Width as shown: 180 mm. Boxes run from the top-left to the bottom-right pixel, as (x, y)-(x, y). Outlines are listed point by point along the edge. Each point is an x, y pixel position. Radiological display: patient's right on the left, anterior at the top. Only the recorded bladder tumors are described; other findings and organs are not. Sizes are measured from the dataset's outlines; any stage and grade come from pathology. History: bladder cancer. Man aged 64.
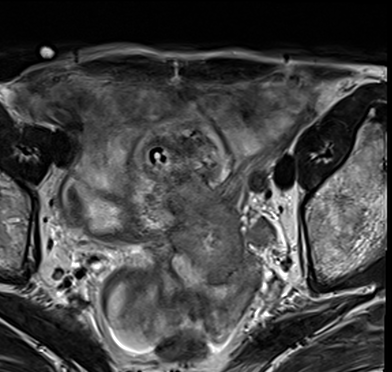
Pelvic MRI, axial T2 slice.
A mass measures 75 x 58 mm in this plane.
[{"name": "mass", "at": "outline (175, 130) (194, 130) (217, 149) (221, 169) (211, 183) (240, 211) (243, 232) (258, 216) (270, 218) (278, 231) (262, 247) (251, 243) (233, 280) (220, 286) (207, 284) (172, 254) (165, 225) (145, 211) (147, 191) (156, 181) (142, 166) (171, 164) (169, 139)"}]
Pathology: muscle-invasive bladder cancer, pT4, high grade.